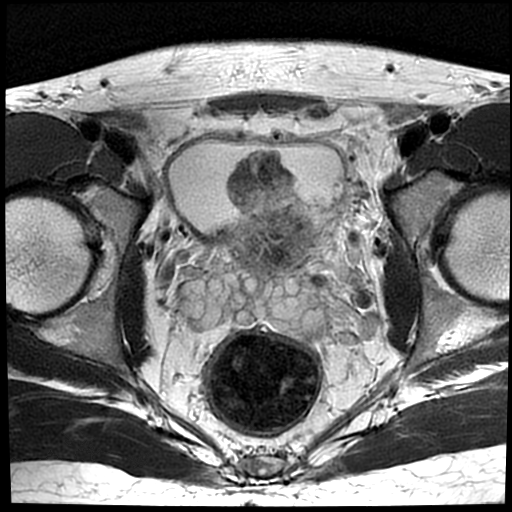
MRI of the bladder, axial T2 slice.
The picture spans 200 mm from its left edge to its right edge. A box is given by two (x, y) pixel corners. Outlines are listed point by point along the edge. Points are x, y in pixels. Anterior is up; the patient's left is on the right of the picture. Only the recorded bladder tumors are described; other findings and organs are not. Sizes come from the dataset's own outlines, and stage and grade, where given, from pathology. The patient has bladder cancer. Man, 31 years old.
There is a tumor, 51 x 41 mm on this image.
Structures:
- Tumor: box (211, 149)-(321, 273)
Recorded pathology: muscle-invasive, T4.